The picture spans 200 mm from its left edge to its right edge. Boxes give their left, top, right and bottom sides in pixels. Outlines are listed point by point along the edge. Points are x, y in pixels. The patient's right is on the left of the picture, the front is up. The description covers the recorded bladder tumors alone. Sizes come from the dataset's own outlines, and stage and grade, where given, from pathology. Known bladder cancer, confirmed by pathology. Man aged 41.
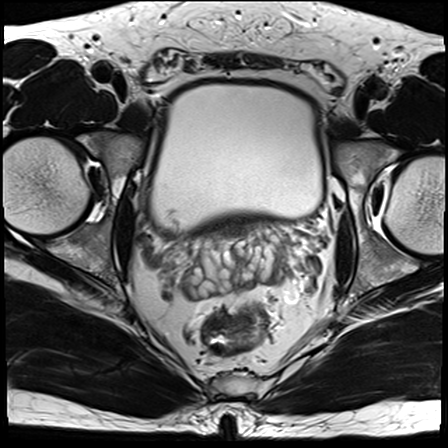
MRI of the pelvis, axial T2 slice.
A bladder tumor is seen to the patient's right of the midline; it measures 1.2 x 0.8 cm on this slice. It is larger on other slices.
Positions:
- Bladder tumor: box left=164, top=207, right=180, bottom=231